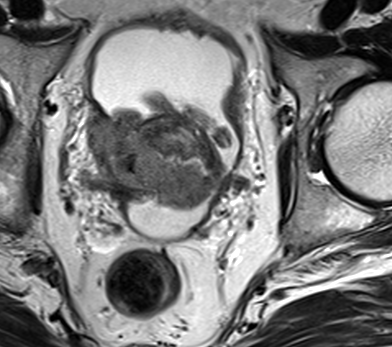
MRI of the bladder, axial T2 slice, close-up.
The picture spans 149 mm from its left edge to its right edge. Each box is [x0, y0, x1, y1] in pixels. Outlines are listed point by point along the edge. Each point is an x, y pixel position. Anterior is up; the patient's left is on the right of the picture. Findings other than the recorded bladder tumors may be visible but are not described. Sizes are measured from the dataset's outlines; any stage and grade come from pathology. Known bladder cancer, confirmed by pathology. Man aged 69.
[{"name": "bladder mass", "at": "outline 146,89 171,105 197,107 230,133 230,145 215,146 225,171 202,207 164,208 154,205 153,195 135,204 84,187 82,172 102,171 89,146 90,99 108,118 115,108 136,108 149,117"}]
A bladder mass measures 60 x 53 mm in this plane.
Pathology: muscle-invasive bladder cancer, pT2, high grade.